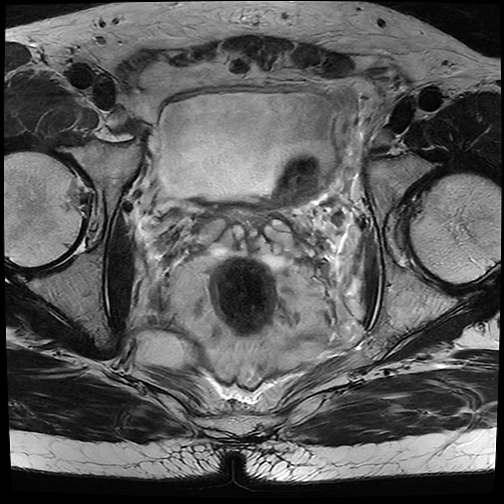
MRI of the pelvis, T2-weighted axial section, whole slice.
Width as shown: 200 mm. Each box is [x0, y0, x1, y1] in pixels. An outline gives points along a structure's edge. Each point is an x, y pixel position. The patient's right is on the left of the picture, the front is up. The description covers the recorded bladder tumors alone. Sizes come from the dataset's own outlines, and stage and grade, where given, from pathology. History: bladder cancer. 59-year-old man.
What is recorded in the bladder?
A mass to the patient's left of the midline measures 28 x 10 mm in this plane. Its largest section is on another slice.
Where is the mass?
Box [254, 174, 319, 207].